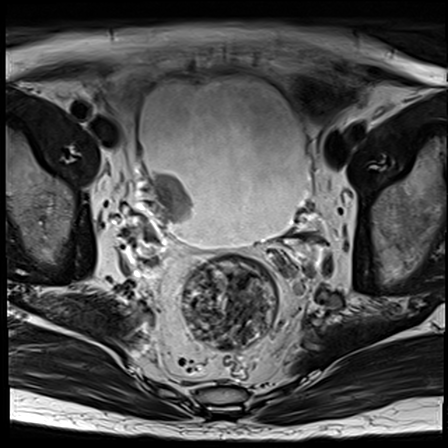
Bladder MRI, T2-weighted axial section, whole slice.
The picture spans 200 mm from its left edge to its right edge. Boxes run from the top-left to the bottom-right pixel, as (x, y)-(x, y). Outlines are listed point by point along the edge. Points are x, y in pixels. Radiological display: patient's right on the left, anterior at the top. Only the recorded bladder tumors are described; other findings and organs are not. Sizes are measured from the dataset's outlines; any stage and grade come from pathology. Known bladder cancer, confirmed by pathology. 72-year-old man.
A mass on the patient's right measures 28 x 17 mm in this plane.
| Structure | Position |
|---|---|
| mass | box (150, 169)-(194, 223) |
Pathology result: pT1, invading subepithelial connective tissue; high grade.